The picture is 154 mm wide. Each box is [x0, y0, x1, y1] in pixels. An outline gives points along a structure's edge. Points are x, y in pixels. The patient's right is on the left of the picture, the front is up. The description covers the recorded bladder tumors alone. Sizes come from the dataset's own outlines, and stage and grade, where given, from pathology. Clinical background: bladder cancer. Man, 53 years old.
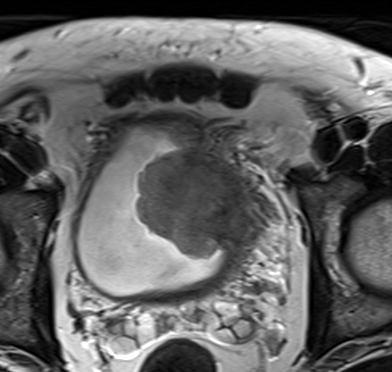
Bladder MRI, T2-weighted axial section.
A bladder mass measures 5.0 x 3.8 cm in this plane.
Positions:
- Bladder mass: box [135, 146, 246, 259]
Recorded pathology: muscle-invasive, T2.